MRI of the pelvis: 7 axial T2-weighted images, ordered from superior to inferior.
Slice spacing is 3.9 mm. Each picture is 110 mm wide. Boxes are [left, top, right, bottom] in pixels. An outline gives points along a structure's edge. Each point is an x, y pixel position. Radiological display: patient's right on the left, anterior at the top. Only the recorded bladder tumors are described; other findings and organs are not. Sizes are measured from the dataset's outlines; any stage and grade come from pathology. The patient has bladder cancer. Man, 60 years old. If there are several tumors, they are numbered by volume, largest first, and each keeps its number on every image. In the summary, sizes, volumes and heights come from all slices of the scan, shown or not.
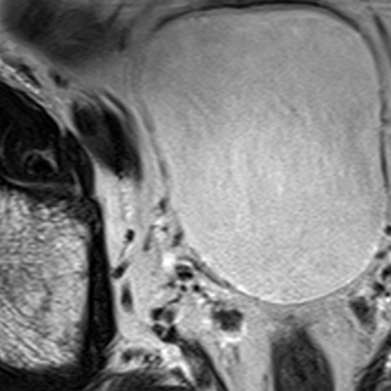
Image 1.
This image lies above the recorded tumor.
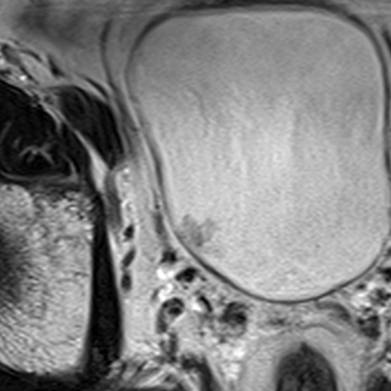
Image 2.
A mass is seen to the patient's right of the midline; it measures 13 x 11 mm on this slice. Its largest section is on another slice. Position: mass box [178, 214, 220, 253].
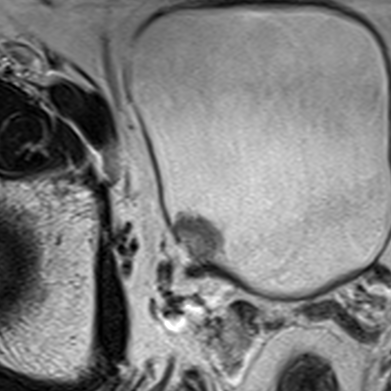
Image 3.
There is a mass to the patient's right of the midline, 19 x 12 mm on this image. Position: mass box [174, 207, 224, 262].
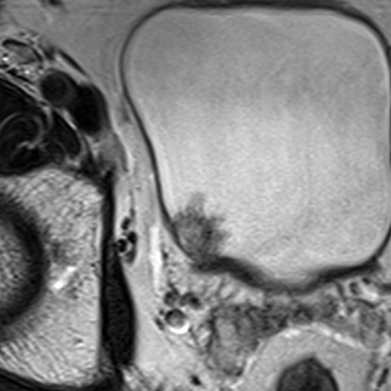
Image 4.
A mass to the patient's right of the midline measures 19 x 15 mm in this plane. Position: mass box [172, 192, 231, 255].
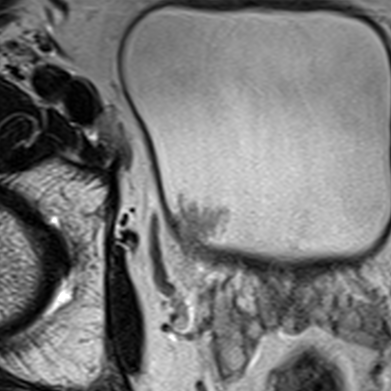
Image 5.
A mass to the patient's right of the midline measures 18 x 15 mm in this plane. Position: mass box [174, 192, 231, 246].
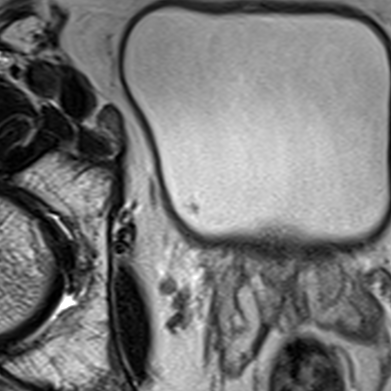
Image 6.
There is a mass to the patient's right of the midline, 5 x 4 mm on this image. This slice lies below its largest section. Position: mass box [185, 203, 199, 215].
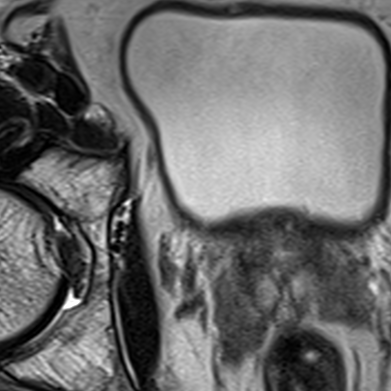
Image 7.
This image lies below the recorded tumor.
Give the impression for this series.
- A single bladder tumor is recorded.
- The tumor: 19 x 15 x 20 mm to the patient's right of the midline, about 2 mL; largest cross-section at or near image 4.
- Pathology result: pTa, non-invasive papillary carcinoma; low grade.